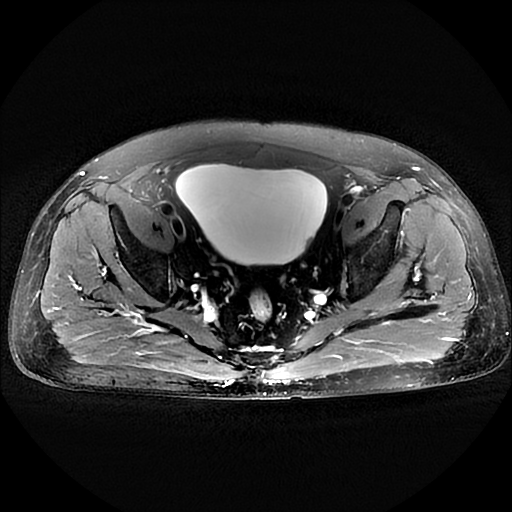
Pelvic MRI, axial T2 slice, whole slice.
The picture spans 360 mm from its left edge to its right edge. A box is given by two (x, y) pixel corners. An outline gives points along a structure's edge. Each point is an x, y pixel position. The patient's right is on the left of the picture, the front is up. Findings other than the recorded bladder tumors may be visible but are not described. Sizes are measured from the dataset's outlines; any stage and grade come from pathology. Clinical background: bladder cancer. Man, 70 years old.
The bladder mass occupies box (305, 237)-(312, 250).
A bladder mass on the patient's left measures 11 x 5 mm in this plane. It is larger on other slices.